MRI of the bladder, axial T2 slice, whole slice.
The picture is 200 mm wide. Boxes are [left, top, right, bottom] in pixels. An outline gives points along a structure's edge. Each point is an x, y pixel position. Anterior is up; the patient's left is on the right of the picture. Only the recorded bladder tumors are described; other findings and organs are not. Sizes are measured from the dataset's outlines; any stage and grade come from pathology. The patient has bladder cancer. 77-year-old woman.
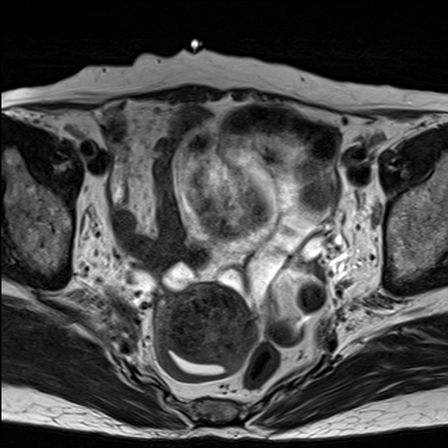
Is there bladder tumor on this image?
A mass is seen; it measures 28 x 21 mm on this slice. Its largest section is on another slice.
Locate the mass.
Outline 230,199 248,205 256,230 247,237 227,244 209,241 196,220 209,205.